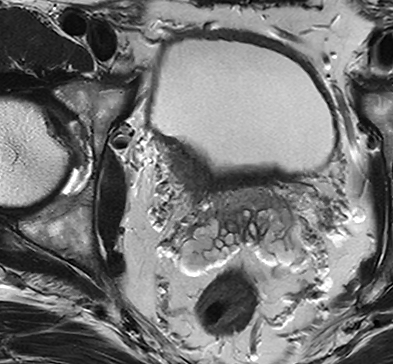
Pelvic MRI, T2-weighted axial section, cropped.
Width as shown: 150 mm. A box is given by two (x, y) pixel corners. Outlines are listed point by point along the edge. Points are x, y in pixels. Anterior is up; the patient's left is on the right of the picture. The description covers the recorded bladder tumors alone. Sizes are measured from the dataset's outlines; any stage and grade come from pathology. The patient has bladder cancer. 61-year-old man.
A bladder tumor on the patient's right measures 25 x 15 mm in this plane. This slice lies below its largest section.
The bladder tumor occupies outline (181, 139) (203, 154) (211, 175) (210, 182) (198, 201) (191, 200) (186, 195) (175, 180) (165, 157) (164, 151).